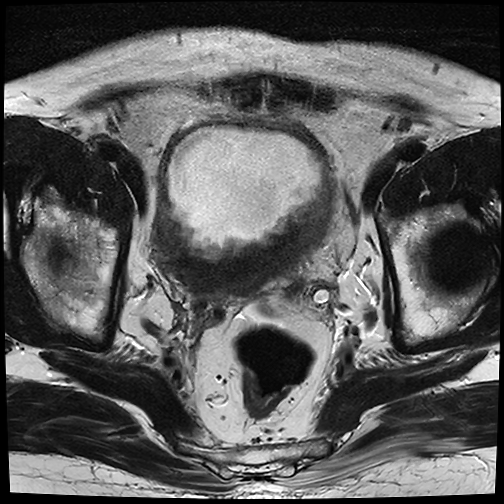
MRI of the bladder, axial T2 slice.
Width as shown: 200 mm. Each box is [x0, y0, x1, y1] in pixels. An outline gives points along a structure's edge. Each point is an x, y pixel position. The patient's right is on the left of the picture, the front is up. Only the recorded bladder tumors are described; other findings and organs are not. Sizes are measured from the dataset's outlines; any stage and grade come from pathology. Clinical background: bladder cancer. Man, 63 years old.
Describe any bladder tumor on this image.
A bladder tumor is seen; it measures 8.2 x 5.1 cm on this slice.
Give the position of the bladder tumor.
Outline 314,149 323,152 338,179 333,217 316,251 258,298 238,305 189,295 161,276 148,244 152,218 166,200 187,215 199,238 221,243 234,235 261,235 313,192 319,180 307,157.
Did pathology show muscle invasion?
On pathology this was muscle-invasive (T2, invading muscle) and high grade.